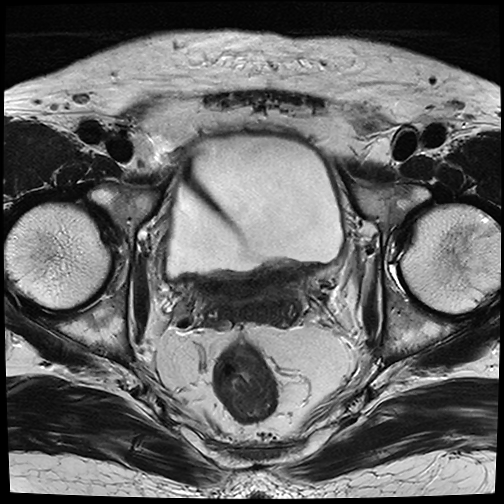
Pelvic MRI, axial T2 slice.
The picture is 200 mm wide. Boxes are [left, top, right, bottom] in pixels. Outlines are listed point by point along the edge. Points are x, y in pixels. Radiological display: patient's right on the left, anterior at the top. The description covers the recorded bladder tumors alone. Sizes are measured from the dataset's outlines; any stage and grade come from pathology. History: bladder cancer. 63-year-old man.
A tumor is seen; it measures 6.4 x 1.6 cm on this slice. This slice lies below its largest section.
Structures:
- Tumor: box [172, 257, 331, 298]